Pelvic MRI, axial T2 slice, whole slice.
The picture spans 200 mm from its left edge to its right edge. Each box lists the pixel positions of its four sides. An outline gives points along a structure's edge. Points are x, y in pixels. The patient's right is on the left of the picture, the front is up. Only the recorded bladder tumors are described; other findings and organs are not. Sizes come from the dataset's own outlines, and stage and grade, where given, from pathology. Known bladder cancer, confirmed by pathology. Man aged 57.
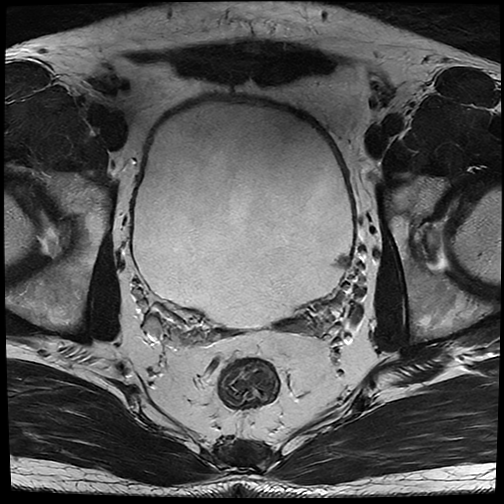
There is a tumor to the patient's left of the midline, 8 x 6 mm on this image. Its largest section is on another slice.
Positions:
- Tumor: box left=331, top=254, right=350, bottom=268